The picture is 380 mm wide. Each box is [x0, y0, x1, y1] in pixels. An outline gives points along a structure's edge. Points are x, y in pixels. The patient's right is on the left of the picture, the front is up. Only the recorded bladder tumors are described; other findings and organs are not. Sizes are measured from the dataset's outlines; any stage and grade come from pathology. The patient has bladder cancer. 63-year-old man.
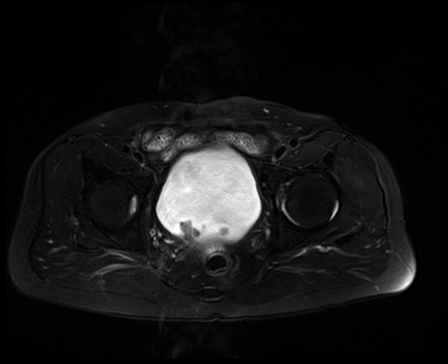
MRI of the bladder, axial T2 slice, full field of view.
There are two recorded tumor areas on this image, sized in this plane. Area 1: 20 x 18 mm to the patient's right of the midline. Area 2: 11 x 10 mm.
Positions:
- Tumor area 1: outline 184,220 189,220 199,231 199,234 192,238 182,238 181,237 184,233 179,228 179,223
- Tumor area 2: box [218, 225, 229, 236]
Pathology, the same for each: non-muscle-invasive, pT1, high grade.